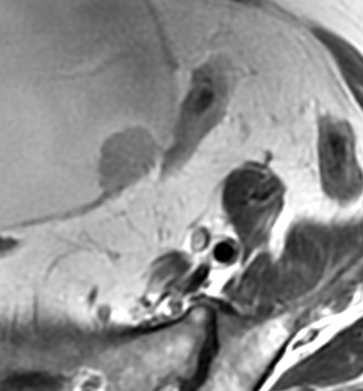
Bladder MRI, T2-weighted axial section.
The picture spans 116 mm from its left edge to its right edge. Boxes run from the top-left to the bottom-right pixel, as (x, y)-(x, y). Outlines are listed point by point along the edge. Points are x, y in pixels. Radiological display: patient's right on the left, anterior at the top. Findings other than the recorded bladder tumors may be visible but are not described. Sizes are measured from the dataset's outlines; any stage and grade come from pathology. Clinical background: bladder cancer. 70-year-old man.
Findings: There is a bladder tumor to the patient's left of the midline, 2.4 x 1.9 cm on this image.
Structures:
- Bladder tumor: outline (120, 129) (146, 129) (162, 153) (153, 173) (107, 191) (98, 175) (102, 149) (104, 140)
Pathology: non-muscle-invasive bladder cancer, pT1, high grade.